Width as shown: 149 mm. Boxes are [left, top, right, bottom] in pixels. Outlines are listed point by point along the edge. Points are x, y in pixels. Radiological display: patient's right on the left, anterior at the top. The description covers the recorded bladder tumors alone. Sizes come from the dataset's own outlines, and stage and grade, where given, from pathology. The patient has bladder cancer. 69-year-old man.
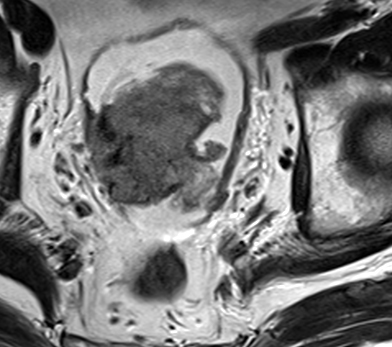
Pelvic MRI, T2-weighted axial section, magnified view.
A mass is seen; it measures 61 x 54 mm on this slice.
The mass lies at outline 172,63 187,63 225,92 225,112 205,127 199,141 218,140 227,151 194,208 179,210 167,189 159,202 135,207 102,190 86,154 86,118.
Pathology result: pT2, invading muscle; high grade.